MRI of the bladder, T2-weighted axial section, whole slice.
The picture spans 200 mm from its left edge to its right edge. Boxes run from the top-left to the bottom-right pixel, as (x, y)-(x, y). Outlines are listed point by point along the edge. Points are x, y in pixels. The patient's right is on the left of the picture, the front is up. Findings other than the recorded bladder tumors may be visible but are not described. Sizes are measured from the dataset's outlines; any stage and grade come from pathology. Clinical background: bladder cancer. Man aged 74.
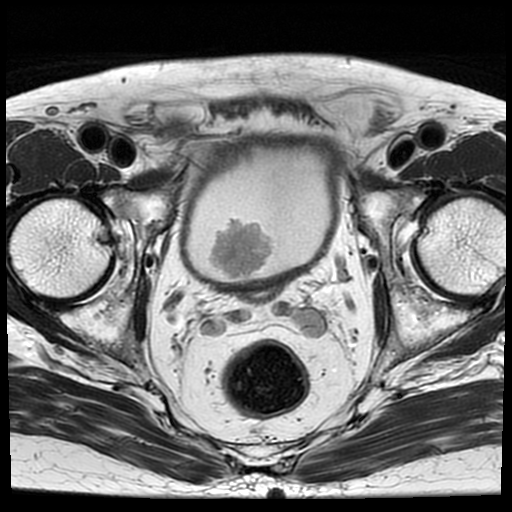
A bladder tumor is seen; it measures 27 x 25 mm on this slice.
The bladder tumor is seen at outline (229, 217) (257, 222) (273, 239) (269, 258) (251, 277) (221, 278) (208, 260) (214, 231) (223, 227).
Pathology recorded a high-grade, non-muscle-invasive tumor (pT1).